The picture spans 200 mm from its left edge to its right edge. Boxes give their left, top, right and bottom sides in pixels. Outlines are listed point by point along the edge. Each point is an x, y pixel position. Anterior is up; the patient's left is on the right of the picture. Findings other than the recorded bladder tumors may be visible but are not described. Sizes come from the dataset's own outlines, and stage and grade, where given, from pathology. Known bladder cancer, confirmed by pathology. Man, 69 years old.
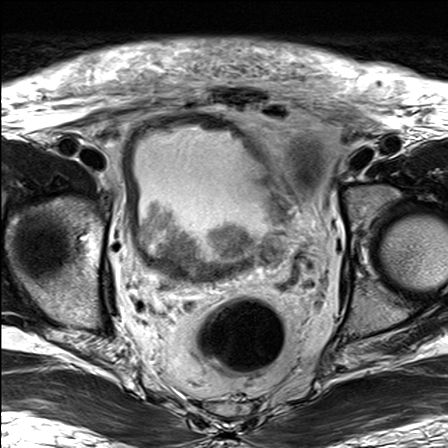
MRI of the pelvis, axial T2-weighted image, full field of view.
Three tumor areas are recorded; sizes are in this plane. Area 1: 54 x 28 mm, larger on other slices. Area 2: 17 x 12 mm on the patient's left. Area 3: 8 x 4 mm on the patient's left.
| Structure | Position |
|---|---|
| tumor area 1 | box left=139, top=197, right=257, bottom=266 |
| tumor area 2 | box left=259, top=190, right=286, bottom=226 |
| tumor area 3 | box left=259, top=174, right=268, bottom=189 |